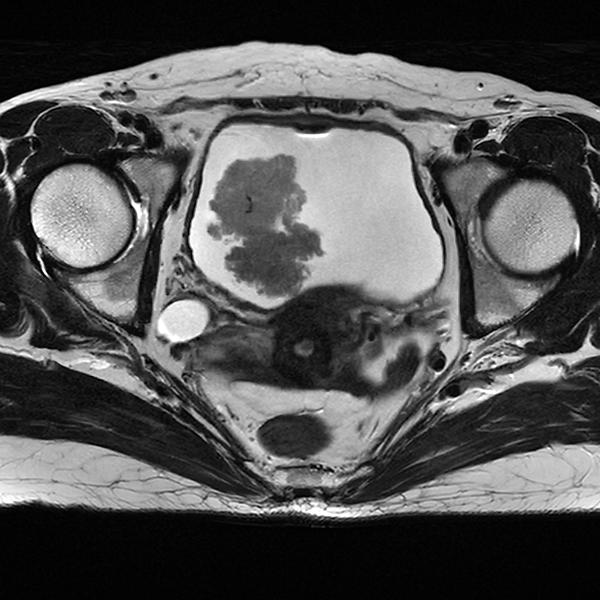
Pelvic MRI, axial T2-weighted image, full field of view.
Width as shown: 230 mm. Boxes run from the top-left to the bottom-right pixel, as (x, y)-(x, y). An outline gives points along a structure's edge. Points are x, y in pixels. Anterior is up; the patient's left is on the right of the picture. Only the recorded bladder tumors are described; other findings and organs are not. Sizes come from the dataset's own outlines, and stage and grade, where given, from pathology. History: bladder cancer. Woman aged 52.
There is a bladder mass, 5.9 x 4.2 cm on this image.
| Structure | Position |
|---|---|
| bladder mass | box (204, 152)-(324, 300) |
Pathology: muscle-invasive bladder cancer, pT2, high grade.